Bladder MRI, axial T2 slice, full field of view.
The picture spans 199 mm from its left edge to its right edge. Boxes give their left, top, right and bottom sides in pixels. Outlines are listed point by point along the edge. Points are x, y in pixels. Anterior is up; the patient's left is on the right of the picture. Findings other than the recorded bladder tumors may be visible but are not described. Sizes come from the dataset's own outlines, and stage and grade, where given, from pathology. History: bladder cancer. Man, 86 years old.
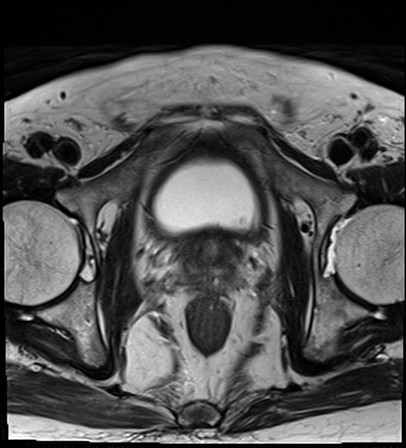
A bladder tumor is seen on the patient's left; it measures 5 x 4 mm on this slice. It is larger on other slices.
[{"name": "bladder tumor", "at": "box left=238, top=216, right=245, bottom=223"}]